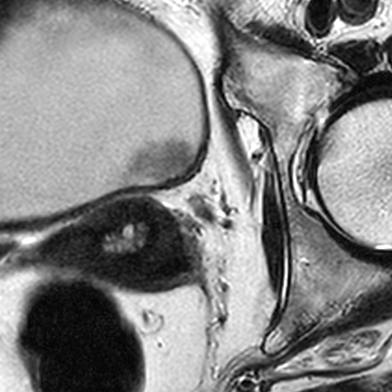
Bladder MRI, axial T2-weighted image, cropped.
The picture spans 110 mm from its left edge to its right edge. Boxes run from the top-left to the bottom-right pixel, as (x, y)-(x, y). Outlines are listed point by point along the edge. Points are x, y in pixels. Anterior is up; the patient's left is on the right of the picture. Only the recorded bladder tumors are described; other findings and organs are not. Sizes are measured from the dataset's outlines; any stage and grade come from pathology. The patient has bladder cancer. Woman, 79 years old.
[{"name": "bladder tumor", "at": "box (121, 137)-(196, 181)"}]
There is a bladder tumor on the patient's left, 23 x 13 mm on this image.
On pathology this was non-muscle-invasive (Ta, non-invasive papillary carcinoma) and low grade.